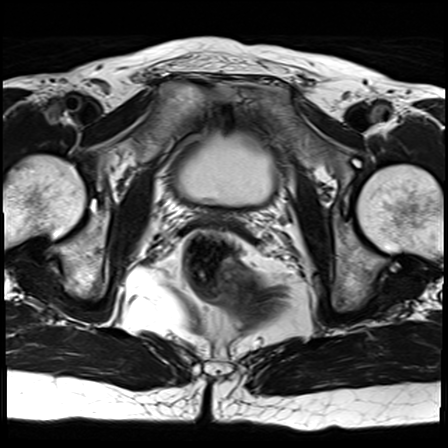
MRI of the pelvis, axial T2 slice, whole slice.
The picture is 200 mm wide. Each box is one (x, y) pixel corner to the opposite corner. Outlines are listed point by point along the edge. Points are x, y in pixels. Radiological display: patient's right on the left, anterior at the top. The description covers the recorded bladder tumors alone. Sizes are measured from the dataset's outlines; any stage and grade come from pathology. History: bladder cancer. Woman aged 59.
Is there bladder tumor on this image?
A tumor is seen; it measures 9 x 4 mm on this slice.
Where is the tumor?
Box (202, 196) to (219, 203).
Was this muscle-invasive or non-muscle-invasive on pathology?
Recorded pathology: non-muscle-invasive, Ta.